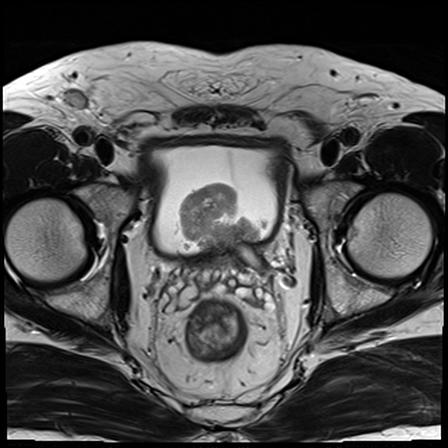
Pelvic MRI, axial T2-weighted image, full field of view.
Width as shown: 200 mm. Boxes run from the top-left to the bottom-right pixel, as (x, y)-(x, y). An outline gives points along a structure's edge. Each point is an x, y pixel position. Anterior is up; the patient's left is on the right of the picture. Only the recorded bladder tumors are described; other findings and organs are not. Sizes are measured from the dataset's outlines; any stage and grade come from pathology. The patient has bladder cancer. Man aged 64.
There is a mass, 4.2 x 3.7 cm on this image.
Mass: outline (207, 182) (226, 182) (237, 191) (235, 217) (223, 214) (214, 221) (235, 224) (241, 216) (258, 224) (266, 219) (258, 242) (235, 242) (240, 261) (195, 258) (199, 247) (193, 242) (185, 251) (184, 244) (193, 242) (182, 228) (174, 234) (185, 195).
Pathology recorded a high-grade, non-muscle-invasive tumor (pTa).